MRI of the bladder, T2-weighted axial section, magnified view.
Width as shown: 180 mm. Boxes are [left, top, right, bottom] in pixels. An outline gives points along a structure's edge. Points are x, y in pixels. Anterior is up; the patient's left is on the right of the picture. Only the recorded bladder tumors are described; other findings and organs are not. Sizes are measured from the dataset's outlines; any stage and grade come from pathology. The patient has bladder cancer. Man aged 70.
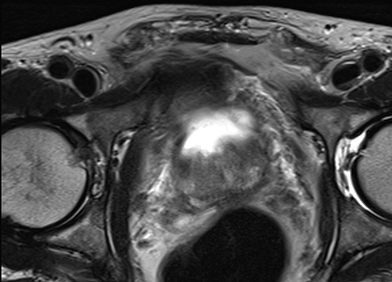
A tumor measures 15 x 10 mm in this plane. Its largest section is on another slice.
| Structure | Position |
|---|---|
| tumor | box [223, 107, 250, 133] |